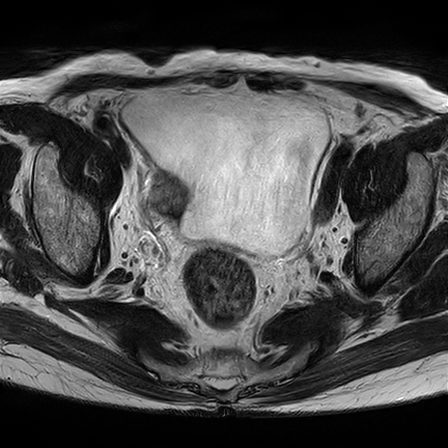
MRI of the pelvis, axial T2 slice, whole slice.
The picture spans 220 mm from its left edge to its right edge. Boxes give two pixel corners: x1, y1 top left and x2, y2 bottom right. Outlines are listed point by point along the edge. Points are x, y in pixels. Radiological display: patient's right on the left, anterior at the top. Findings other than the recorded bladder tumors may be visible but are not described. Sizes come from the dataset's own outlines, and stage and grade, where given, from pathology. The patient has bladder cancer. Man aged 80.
A tumor on the patient's right measures 29 x 22 mm in this plane.
Positions:
- Tumor: box x1=145 y1=168 x2=189 y2=222
Pathology: muscle-invasive bladder cancer, pT3, high grade.